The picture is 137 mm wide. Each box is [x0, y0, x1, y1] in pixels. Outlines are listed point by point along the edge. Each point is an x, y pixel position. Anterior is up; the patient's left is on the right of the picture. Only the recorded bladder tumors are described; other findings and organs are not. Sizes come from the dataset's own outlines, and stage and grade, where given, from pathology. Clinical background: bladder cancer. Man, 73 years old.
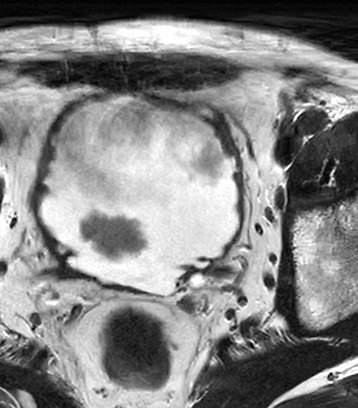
MRI of the bladder, T2-weighted axial section.
Two tumor areas are recorded; sizes are in this plane. Area 1: 2.9 x 2.0 cm. Area 2: 1.9 x 1.5 cm on the patient's left.
Tumor area 1 lies at outline 92,208 138,219 148,240 144,253 111,263 94,252 77,227 80,217.
Tumor area 2 is seen at outline 208,139 219,143 226,151 225,166 215,184 199,186 190,181 185,167.
Pathology, the same for each: non-muscle-invasive, pTa, high grade.